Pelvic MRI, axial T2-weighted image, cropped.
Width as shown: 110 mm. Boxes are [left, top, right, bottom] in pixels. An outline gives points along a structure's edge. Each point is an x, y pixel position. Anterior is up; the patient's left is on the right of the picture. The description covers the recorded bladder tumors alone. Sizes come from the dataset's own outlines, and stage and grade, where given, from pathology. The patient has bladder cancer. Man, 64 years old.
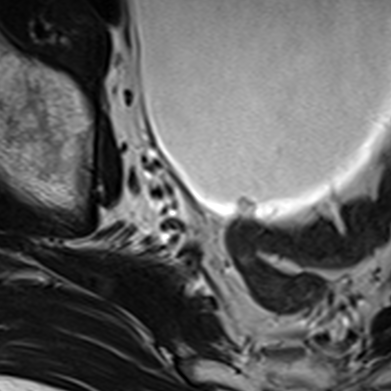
A bladder tumor measures 8 x 7 mm in this plane.
The bladder tumor is seen at box [234, 196, 255, 217].
Pathology result: pTa, non-invasive papillary carcinoma; low grade.